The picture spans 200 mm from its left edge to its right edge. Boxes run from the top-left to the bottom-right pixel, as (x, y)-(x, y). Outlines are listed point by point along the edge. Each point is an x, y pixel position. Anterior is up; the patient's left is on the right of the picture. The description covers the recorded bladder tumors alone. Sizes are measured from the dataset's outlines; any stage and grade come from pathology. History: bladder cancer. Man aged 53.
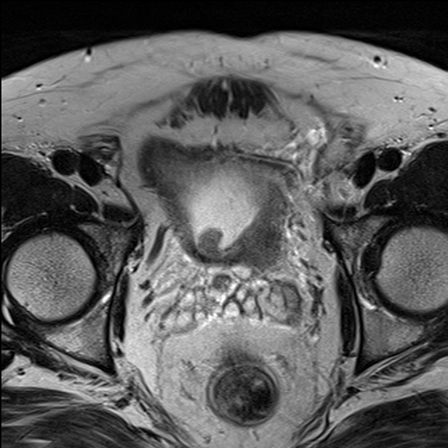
Pelvic MRI, T2-weighted axial section.
There is a mass, 1.5 x 1.5 cm on this image.
[{"name": "mass", "at": "outline (212, 227) (221, 227) (220, 247) (226, 249) (221, 256) (206, 256) (198, 249) (196, 241) (200, 231)"}]
Recorded pathology: muscle-invasive, T2.